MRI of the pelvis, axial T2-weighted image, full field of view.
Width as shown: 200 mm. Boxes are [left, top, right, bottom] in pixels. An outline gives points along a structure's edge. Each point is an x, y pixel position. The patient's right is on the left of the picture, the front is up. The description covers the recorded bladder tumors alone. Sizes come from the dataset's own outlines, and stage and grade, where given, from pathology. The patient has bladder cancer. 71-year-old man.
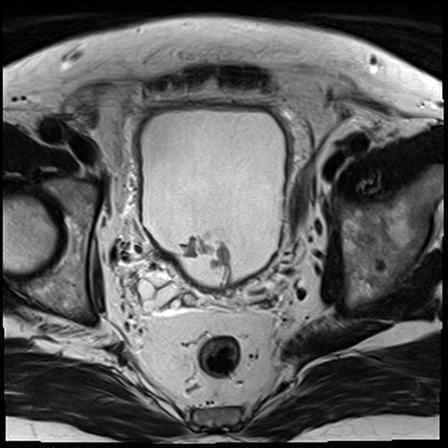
Findings: There is a bladder mass, 29 x 17 mm on this image.
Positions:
- Bladder mass: outline 192,234 196,237 200,235 205,242 216,248 220,241 224,242 231,256 228,262 231,266 230,282 220,284 226,275 226,268 221,263 210,269 214,255 200,254 196,258 182,255 184,249 179,242 186,242
Pathology result: pTa, non-invasive papillary carcinoma; low grade.